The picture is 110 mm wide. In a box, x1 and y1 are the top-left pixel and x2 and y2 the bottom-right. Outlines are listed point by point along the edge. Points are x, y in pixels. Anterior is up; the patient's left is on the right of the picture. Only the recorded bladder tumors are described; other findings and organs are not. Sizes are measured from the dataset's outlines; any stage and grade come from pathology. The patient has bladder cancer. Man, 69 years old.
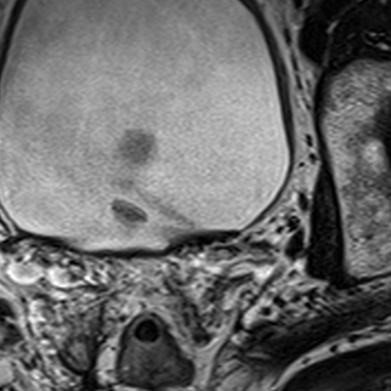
Bladder MRI, axial T2-weighted image, magnified view.
A mass measures 1.2 x 0.6 cm in this plane.
[{"name": "mass", "at": "box x1=111 y1=198 x2=146 y2=220"}]
Pathology: non-muscle-invasive bladder cancer, pTa, low grade.